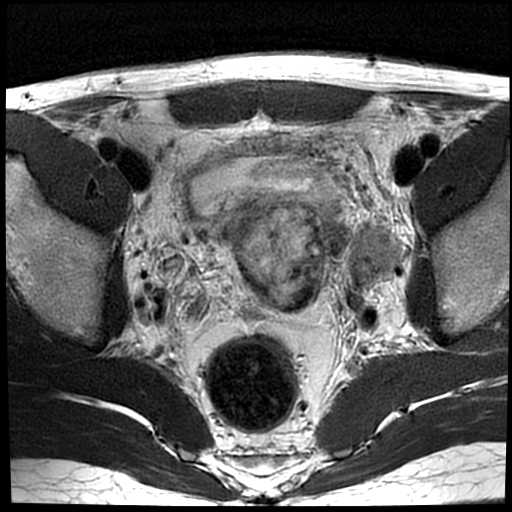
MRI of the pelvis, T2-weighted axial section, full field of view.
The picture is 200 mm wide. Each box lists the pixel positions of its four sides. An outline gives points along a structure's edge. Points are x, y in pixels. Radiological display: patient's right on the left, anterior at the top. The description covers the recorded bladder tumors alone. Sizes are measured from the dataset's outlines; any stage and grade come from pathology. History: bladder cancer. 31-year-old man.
There is a mass, 56 x 49 mm on this image.
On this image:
- Mass: outline (318, 174) (344, 188) (325, 261) (310, 304) (279, 309) (250, 284) (239, 258) (214, 242) (209, 222) (238, 188) (289, 191)
Recorded pathology: muscle-invasive, T4.